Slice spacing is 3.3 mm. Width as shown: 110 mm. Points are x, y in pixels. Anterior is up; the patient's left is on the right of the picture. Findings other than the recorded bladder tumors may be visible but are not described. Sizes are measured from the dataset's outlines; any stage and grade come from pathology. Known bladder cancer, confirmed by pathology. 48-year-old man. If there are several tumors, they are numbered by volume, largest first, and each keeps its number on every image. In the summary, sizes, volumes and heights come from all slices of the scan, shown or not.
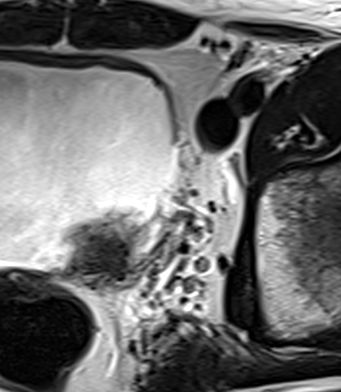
Pelvic MRI: 8 axial T2 slices, superior to inferior.
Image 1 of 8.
This image lies above the recorded tumor.
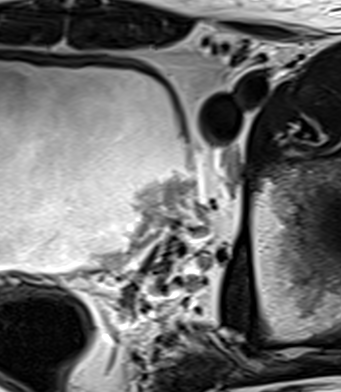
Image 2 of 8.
A mass is seen on the patient's left; it measures 31 x 19 mm on this slice. Position: mass (156, 202).
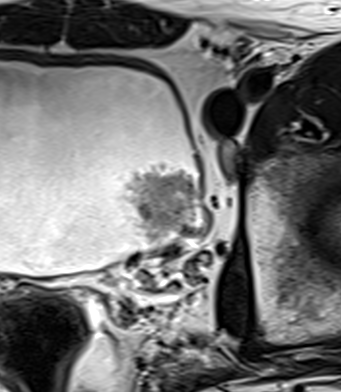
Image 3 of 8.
There is a mass on the patient's left, 29 x 28 mm on this image. Position: mass (167, 204).
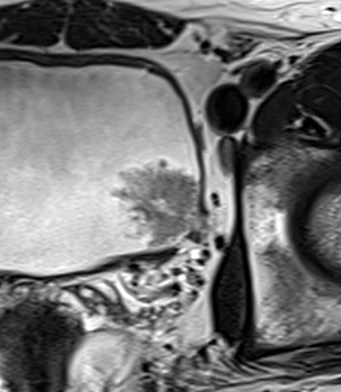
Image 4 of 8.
There is a mass on the patient's left, 30 x 29 mm on this image. Position: mass (164, 202).
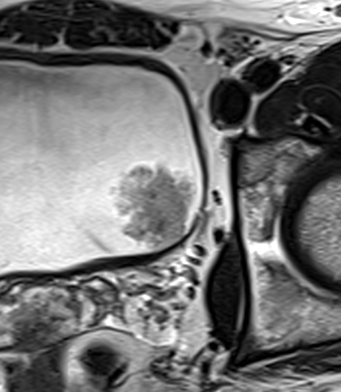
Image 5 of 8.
There is a mass to the patient's left of the midline, 31 x 28 mm on this image. Position: mass (156, 199).
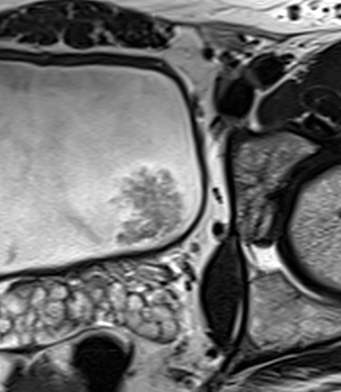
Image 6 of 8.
A mass is seen to the patient's left of the midline; it measures 29 x 27 mm on this slice. Position: mass (154, 210).
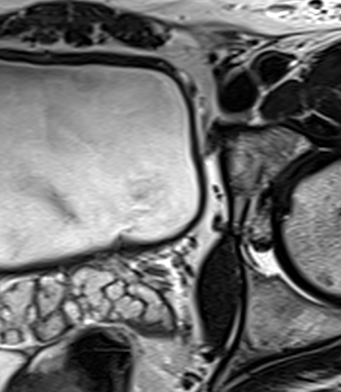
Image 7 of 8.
A mass on the patient's left measures 8 x 4 mm in this plane. Its largest section is on another slice. Position: mass (119, 234).
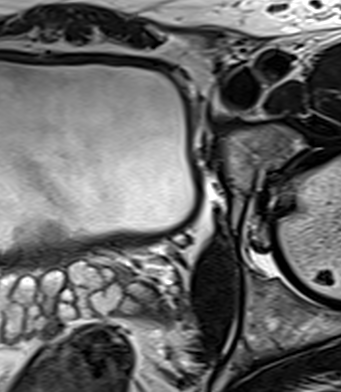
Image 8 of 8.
This image lies below the recorded tumor.
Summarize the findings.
- A single bladder tumor is recorded.
- The tumor: 31 x 28 x 20 mm on the patient's left, about 8 mL; largest cross-section at or near image 5.
- Pathology: non-muscle-invasive bladder cancer, pTa, low grade.